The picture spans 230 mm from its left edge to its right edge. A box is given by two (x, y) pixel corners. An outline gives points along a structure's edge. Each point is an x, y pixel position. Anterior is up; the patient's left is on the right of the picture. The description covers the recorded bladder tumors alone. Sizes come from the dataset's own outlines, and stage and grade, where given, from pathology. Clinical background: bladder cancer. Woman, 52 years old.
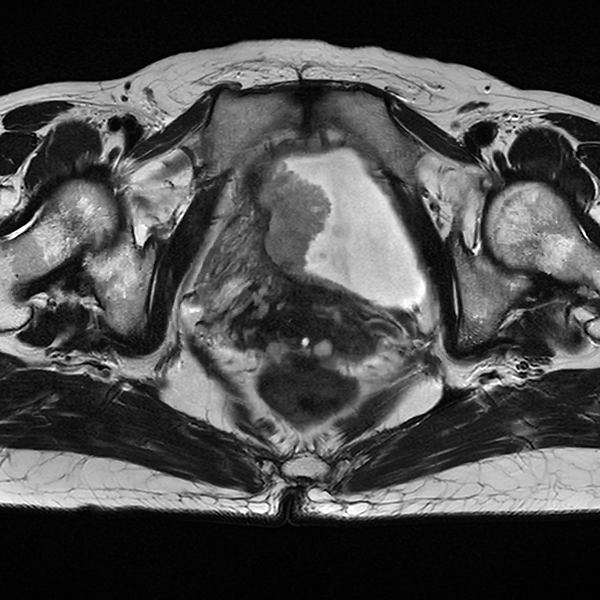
Pelvic MRI, axial T2-weighted image, whole slice.
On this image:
- Bladder tumor: outline (277, 161) (296, 168) (328, 200) (328, 218) (307, 252) (305, 275) (282, 273) (264, 240) (268, 210) (256, 200) (256, 188)
A bladder tumor measures 4.5 x 2.8 cm in this plane. It is larger on other slices.